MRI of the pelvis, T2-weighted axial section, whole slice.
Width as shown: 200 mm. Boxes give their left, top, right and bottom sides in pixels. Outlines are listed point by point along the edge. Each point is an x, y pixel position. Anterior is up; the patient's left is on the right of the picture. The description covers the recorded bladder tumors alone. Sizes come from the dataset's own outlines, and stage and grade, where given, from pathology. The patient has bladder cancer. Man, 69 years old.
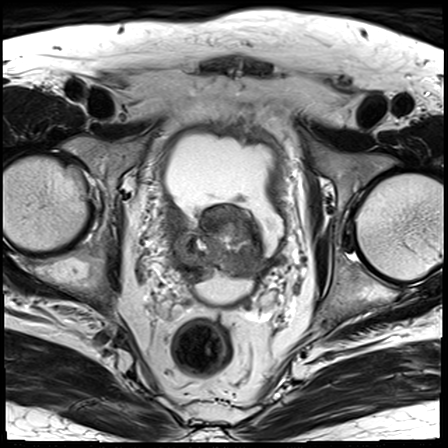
Findings: There is a mass, 48 x 40 mm on this image. Its largest section is on another slice.
Structures:
- Mass: box left=165, top=202, right=261, bottom=280